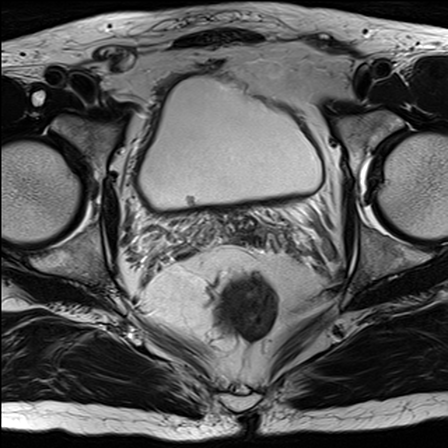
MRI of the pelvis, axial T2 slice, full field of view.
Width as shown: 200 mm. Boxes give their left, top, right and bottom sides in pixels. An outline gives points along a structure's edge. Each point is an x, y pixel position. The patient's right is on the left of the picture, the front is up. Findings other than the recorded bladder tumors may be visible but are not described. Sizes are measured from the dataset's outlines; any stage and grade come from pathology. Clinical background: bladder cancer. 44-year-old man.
There is a tumor to the patient's right of the midline, 7 x 6 mm on this image.
The tumor is seen at box left=185, top=195, right=195, bottom=206.
Pathology recorded a low-grade, non-muscle-invasive tumor (pTa).